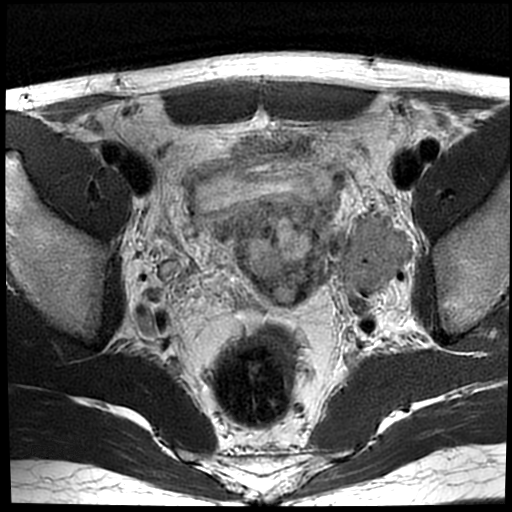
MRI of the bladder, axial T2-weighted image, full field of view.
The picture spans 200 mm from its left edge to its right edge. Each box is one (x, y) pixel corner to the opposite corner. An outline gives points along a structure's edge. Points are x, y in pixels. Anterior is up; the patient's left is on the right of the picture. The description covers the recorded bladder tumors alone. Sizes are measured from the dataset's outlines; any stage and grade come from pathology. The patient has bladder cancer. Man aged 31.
The bladder tumor occupies outline 340,172 343,188 321,273 297,303 269,303 245,279 235,255 236,238 211,237 203,214 252,197 310,188.
There is a bladder tumor, 59 x 52 mm on this image.
Pathology: muscle-invasive bladder cancer, pT4, high grade.